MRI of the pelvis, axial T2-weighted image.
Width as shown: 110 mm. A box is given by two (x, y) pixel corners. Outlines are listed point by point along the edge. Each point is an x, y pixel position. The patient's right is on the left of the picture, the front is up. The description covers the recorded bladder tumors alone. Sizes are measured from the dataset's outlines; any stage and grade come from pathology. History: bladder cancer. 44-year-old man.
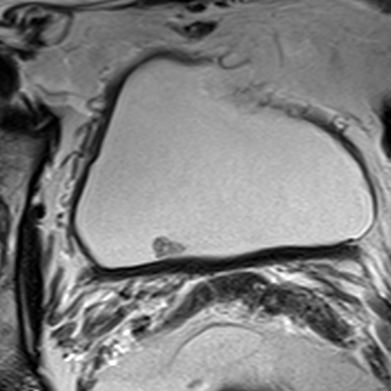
There is a mass, 1.0 x 0.7 cm on this image.
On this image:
- Mass: box (149, 234)-(184, 257)
On pathology this was non-muscle-invasive (Ta, non-invasive papillary carcinoma) and low grade.